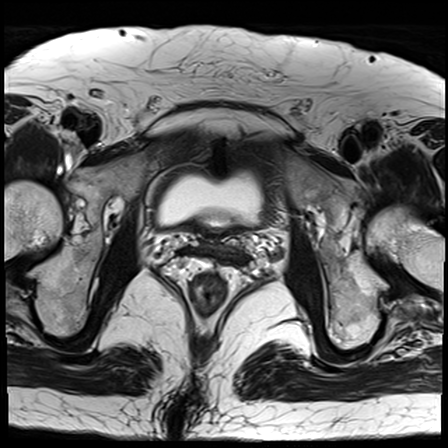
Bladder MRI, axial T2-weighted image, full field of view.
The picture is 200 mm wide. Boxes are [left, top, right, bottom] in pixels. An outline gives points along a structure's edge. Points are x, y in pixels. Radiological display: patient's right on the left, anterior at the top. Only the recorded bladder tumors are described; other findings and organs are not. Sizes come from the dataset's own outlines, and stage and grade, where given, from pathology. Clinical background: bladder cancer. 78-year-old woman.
There is a bladder tumor to the patient's left of the midline, 10 x 4 mm on this image. This slice lies below its largest section.
The bladder tumor is seen at box [256, 202, 264, 222].